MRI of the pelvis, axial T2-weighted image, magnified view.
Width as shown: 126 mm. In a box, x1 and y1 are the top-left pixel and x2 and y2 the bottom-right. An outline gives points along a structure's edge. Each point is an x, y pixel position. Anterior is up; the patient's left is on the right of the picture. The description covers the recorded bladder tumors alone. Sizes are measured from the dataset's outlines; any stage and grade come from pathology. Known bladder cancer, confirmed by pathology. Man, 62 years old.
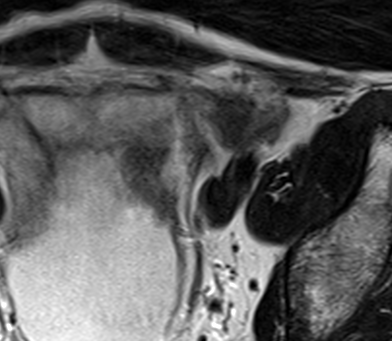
Findings: A mass measures 2.8 x 1.4 cm in this plane.
On this image:
- Mass: box x1=114 y1=143 x2=172 y2=224
On pathology this was muscle-invasive (T2, invading muscle) and high grade.